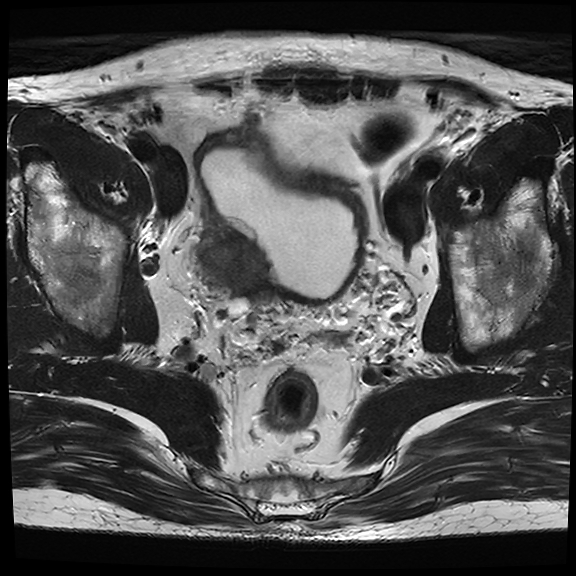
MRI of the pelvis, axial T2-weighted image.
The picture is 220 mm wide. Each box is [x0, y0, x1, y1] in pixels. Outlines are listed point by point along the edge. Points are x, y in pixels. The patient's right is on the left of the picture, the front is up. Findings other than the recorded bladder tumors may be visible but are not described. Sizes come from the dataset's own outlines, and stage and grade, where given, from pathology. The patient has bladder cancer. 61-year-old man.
Findings: There is a bladder tumor on the patient's right, 43 x 27 mm on this image.
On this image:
- Bladder tumor: outline 205,205 221,215 237,217 255,229 256,237 277,278 279,290 263,289 240,295 212,284 202,275 194,252 200,234 200,214
Pathology: muscle-invasive bladder cancer, pT3, high grade.